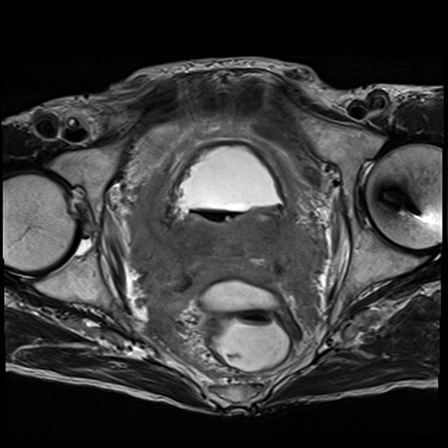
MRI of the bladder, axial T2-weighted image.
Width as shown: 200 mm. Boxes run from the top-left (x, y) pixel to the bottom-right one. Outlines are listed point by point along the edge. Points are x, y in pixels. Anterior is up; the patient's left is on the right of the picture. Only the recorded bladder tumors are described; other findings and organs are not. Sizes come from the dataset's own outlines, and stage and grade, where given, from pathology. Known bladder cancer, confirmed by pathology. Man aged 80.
There is a tumor, 10.5 x 9.1 cm on this image.
The tumor lies at outline 160,167 172,171 178,196 203,223 261,210 289,195 308,199 326,254 324,324 303,331 269,286 249,276 219,277 189,294 189,317 199,335 195,357 182,359 167,347 156,332 125,230 129,195.
Pathology: muscle-invasive bladder cancer, pT4, high grade.